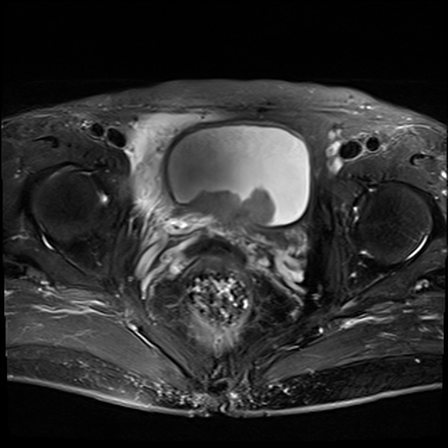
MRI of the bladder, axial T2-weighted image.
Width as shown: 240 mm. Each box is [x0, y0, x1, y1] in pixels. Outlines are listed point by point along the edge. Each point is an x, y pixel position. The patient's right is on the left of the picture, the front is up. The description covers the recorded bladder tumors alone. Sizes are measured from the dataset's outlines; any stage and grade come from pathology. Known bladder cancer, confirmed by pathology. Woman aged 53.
Findings: There is a mass, 55 x 22 mm on this image.
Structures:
- Mass: outline 259,186 273,199 275,205 272,220 263,226 249,223 224,223 206,214 174,213 177,207 186,206 193,199 210,191 226,191 245,199 255,188
On pathology this was muscle-invasive (T2, invading muscle) and high grade.